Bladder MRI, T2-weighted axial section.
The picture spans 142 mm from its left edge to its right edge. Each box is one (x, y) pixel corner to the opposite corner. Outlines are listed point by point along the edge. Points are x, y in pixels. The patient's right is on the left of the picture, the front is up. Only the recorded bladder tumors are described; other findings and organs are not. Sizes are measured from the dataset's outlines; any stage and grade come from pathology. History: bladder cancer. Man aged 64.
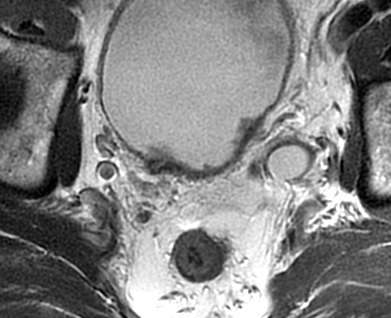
Findings: Three tumor areas are recorded; sizes are in this plane. Area 1: 1.6 x 1.2 cm on the patient's right. Area 2: 1.7 x 0.6 cm. Area 3: 4 x 3 mm.
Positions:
- Tumor area 1: outline 162,144 167,145 170,155 185,166 184,168 160,168 152,172 146,170 149,146
- Tumor area 2: outline 243,116 255,117 255,121 246,132 236,155 233,156 232,138 239,128 240,120
- Tumor area 3: box (202, 165) to (211, 170)
Pathology recorded a high-grade, muscle-invasive tumor (pT2).